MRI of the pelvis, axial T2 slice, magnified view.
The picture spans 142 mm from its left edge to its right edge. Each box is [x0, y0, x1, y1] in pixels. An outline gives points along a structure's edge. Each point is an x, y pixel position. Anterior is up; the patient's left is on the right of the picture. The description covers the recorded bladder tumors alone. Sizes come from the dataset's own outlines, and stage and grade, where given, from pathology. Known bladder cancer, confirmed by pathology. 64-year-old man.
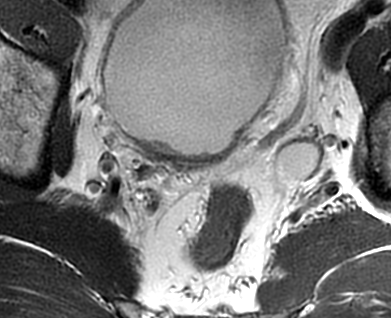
A tumor is seen to the patient's right of the midline; it measures 17 x 5 mm on this slice. This slice lies above its largest section.
Positions:
- Tumor: box [137, 139, 180, 154]